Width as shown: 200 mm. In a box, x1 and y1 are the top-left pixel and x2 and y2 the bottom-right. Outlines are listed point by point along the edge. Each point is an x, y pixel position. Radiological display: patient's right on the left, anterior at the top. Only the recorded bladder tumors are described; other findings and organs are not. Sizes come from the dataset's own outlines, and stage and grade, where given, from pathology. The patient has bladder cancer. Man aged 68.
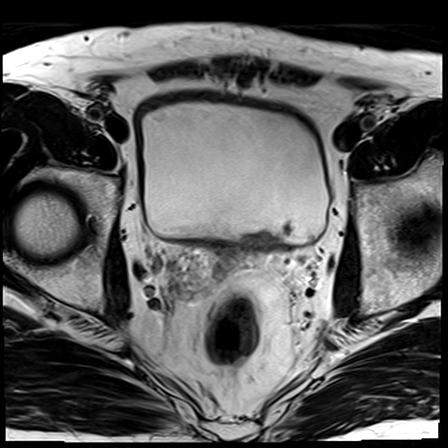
Pelvic MRI, axial T2-weighted image, whole slice.
Two tumor areas are recorded; sizes are in this plane. Area 1: 22 x 8 mm. Area 2: 8 x 4 mm on the patient's left.
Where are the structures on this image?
Tumor area 1 occupies outline 263,228 262,230 265,233 269,233 284,241 275,244 262,244 237,240 238,234.
Tumor area 2 lies at box x1=284 y1=220 x2=290 y2=236.
Pathology result: pT1, invading subepithelial connective tissue; high grade.